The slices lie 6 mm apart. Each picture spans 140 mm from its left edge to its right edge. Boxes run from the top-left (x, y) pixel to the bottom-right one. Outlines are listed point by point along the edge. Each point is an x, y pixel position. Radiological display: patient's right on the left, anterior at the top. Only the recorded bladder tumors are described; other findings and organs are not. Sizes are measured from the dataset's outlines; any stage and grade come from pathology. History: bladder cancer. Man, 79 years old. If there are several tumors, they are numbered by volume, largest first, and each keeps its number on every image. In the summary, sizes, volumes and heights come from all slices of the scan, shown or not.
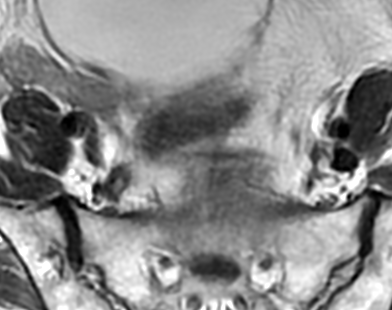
Bladder MRI: 18 axial T2 slices, cranial to caudal.
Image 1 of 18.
This image lies above the recorded tumors.
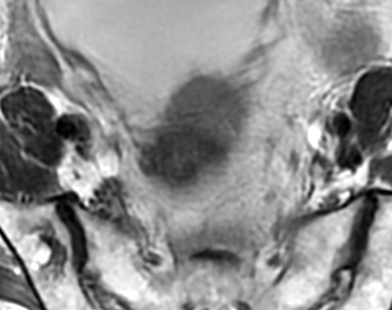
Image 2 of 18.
Tumor 2 at box (165, 71) to (252, 144): 3.2 x 2.7 cm.
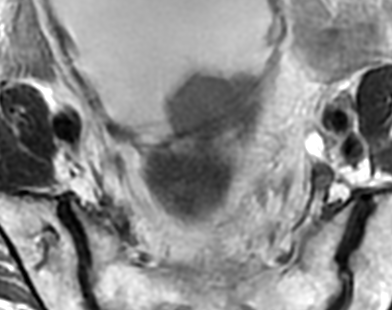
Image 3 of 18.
Tumor 2 at box (167, 77) to (258, 144): 3.5 x 2.9 cm.
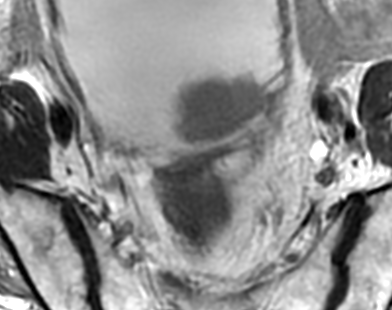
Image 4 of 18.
Tumor 2 at box (169, 73) to (270, 144): 3.9 x 2.4 cm.
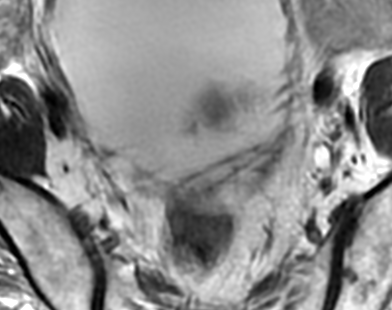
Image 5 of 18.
Tumor 2 at box (183, 80) to (256, 136): 3.0 x 2.2 cm, larger on other slices.
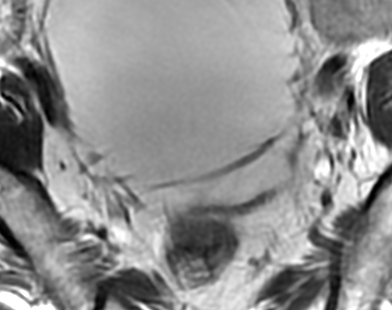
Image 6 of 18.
The slice passes between two recorded tumor areas.
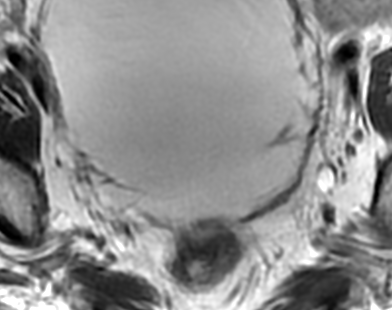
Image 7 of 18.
This image lies between recorded tumor areas.
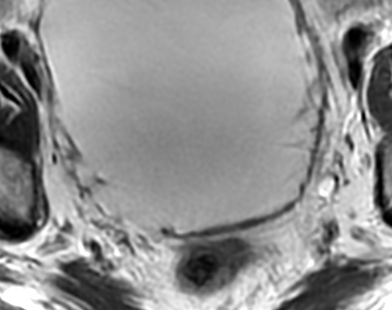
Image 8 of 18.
The slice passes between two recorded tumor areas.
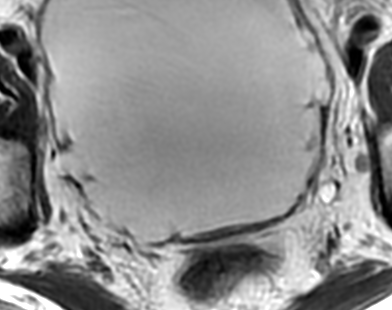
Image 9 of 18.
This image lies between recorded tumor areas.
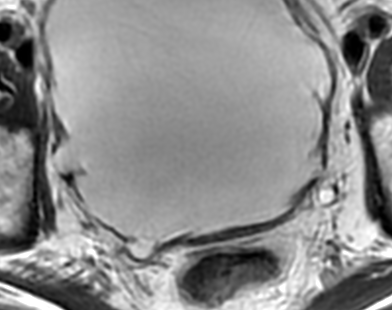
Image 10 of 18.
This image lies between recorded tumor areas.
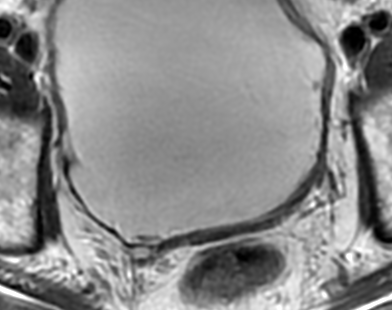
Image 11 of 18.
The slice passes between two recorded tumor areas.
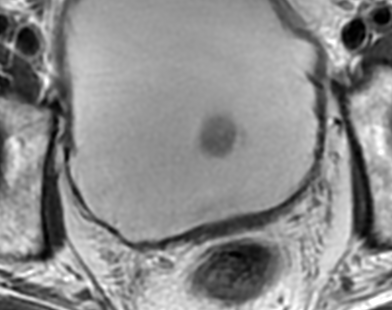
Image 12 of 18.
Tumor 1 at box (188, 112) to (244, 154): 2.1 x 1.6 cm, larger on other slices.
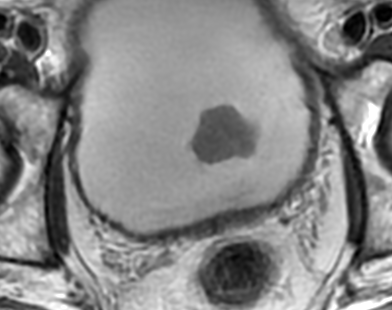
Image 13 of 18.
Tumor 1 at box (188, 102) to (254, 172): 2.7 x 2.6 cm.
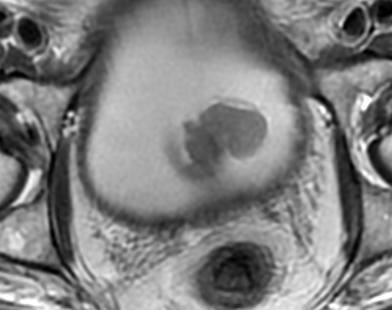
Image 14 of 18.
Tumor 1 at box (183, 98) to (268, 174): 3.2 x 2.8 cm.
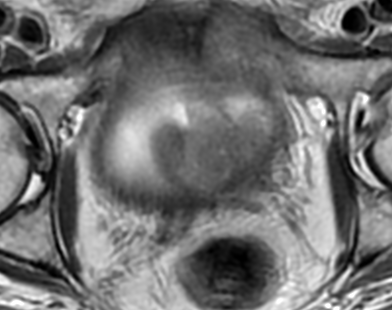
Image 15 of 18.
Tumor 1 at box (190, 96) to (278, 183): 3.7 x 3.5 cm.
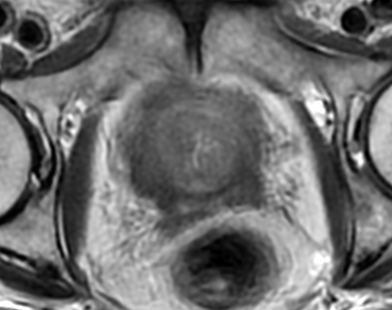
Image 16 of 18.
Tumor 1 at box (192, 106) to (260, 170): 2.8 x 2.4 cm.
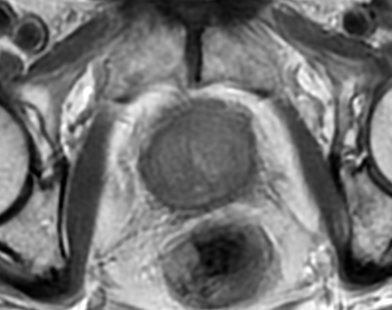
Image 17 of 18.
Tumor 1 at box (196, 102) to (260, 172): 3.1 x 1.8 cm.
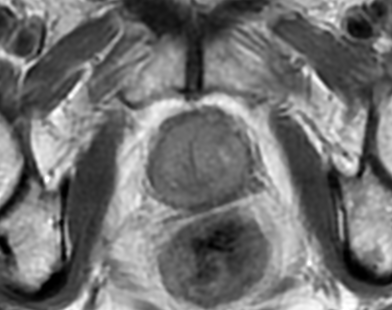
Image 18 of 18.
Tumor 1 at box (196, 114) to (240, 178): 2.4 x 1.7 cm, larger on other slices.
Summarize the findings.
- There are two recorded bladder tumors.
- Tumor 1: 3.7 x 3.5 x 4.2 cm, about 19 mL; largest cross-section at or near image 15.
- Tumor 2: 3.9 x 2.4 x 2.4 cm, about 13 mL; largest cross-section at or near image 4.
- Pathology, the same for each: muscle-invasive, pT2, high grade.